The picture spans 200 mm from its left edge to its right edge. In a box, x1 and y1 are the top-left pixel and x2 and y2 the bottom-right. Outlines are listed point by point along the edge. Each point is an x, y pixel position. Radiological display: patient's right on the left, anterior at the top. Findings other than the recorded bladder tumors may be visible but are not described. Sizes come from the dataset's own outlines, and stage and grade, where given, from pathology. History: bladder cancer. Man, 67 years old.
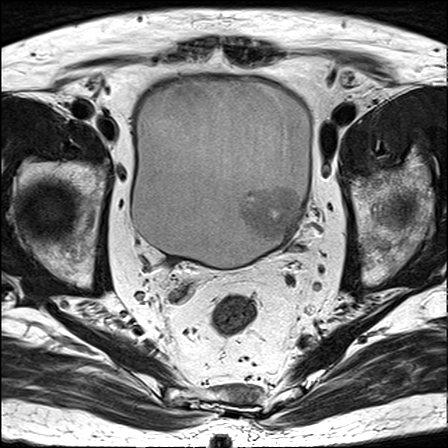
MRI of the pelvis, T2-weighted axial section.
A bladder tumor is seen to the patient's left of the midline; it measures 3.1 x 2.8 cm on this slice.
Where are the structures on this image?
Bladder tumor: outline 263,188 293,188 297,196 298,217 287,228 284,245 263,242 235,214 240,195.
On pathology this was non-muscle-invasive (Ta, non-invasive papillary carcinoma) and high grade.